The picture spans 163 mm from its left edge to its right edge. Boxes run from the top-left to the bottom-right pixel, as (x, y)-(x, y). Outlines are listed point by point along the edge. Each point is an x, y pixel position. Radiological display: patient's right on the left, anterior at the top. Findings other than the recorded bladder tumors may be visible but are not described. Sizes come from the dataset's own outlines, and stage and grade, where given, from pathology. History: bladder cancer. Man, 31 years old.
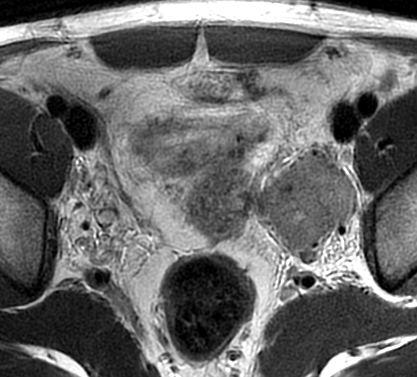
MRI of the bladder, axial T2-weighted image.
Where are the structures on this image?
Bladder mass: box (183, 162)-(251, 242).
A bladder mass measures 33 x 26 mm in this plane. This slice lies above its largest section.